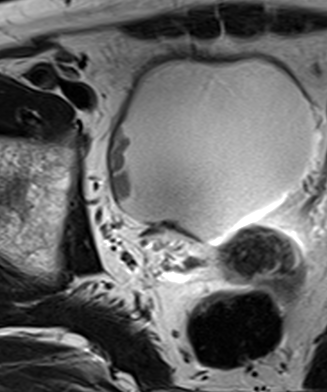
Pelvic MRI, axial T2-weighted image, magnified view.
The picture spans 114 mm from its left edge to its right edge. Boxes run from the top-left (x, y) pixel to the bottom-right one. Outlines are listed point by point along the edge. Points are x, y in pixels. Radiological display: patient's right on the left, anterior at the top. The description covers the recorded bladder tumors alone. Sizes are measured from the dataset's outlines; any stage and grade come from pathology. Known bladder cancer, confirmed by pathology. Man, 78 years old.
Findings: A tumor to the patient's right of the midline measures 2.7 x 0.7 cm in this plane.
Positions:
- Tumor: outline 120,126 129,140 124,151 124,167 129,169 129,192 119,201 115,189 115,174 119,172 111,171 111,147
Pathology: non-muscle-invasive bladder cancer, pT1, high grade.